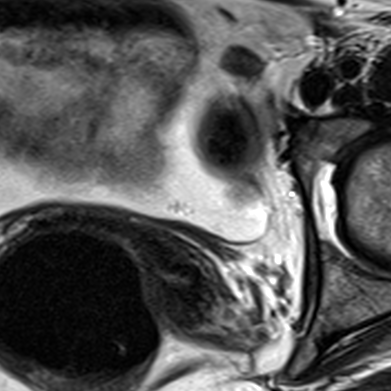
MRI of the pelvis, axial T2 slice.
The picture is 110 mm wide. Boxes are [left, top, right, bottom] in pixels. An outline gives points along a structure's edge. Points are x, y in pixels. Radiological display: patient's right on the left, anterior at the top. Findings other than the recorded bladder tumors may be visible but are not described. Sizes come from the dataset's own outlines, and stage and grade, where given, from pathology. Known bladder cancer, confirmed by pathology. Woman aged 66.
Two tumor areas are recorded; sizes are in this plane. Area 1: 9 x 6 mm to the patient's left of the midline, largest section on another slice. Area 2: 5 x 3 mm to the patient's left of the midline.
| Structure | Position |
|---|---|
| tumor area 1 | box [165, 196, 195, 215] |
| tumor area 2 | box [209, 223, 224, 233] |